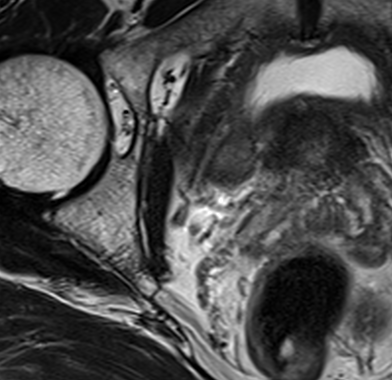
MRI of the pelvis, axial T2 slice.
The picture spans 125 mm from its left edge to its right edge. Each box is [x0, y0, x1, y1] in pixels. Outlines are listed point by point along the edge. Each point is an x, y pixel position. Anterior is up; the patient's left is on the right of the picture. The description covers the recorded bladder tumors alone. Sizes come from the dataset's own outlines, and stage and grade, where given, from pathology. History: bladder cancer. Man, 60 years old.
There is a bladder tumor to the patient's right of the midline, 18 x 10 mm on this image. This slice lies below its largest section.
[{"name": "bladder tumor", "at": "outline 234,130 242,130 252,138 252,154 240,162 211,172 225,140"}]